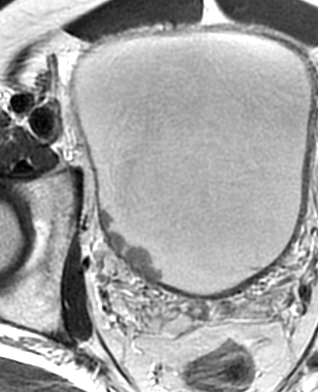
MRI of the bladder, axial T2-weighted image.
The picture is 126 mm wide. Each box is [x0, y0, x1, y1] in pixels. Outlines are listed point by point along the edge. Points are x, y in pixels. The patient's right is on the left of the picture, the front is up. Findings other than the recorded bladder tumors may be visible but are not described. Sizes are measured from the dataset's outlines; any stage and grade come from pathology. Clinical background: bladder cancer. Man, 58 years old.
A bladder mass is seen to the patient's right of the midline; it measures 37 x 10 mm on this slice.
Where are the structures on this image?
The bladder mass is seen at outline 104,208 111,213 113,227 126,245 142,247 147,251 148,260 157,268 161,275 160,281 145,278 130,267 117,253 99,222 99,213.
Pathology: non-muscle-invasive bladder cancer, pTa, high grade.